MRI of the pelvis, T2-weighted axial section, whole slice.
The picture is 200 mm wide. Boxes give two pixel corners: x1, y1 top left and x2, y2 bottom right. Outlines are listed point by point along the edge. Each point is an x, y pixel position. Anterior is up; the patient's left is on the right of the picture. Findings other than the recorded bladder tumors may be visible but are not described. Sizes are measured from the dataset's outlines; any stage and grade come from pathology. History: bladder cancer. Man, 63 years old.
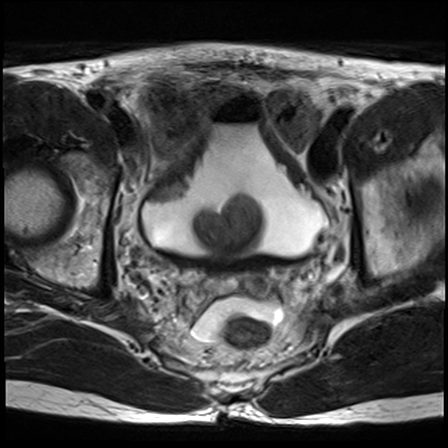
A mass is seen to the patient's right of the midline; it measures 20 x 11 mm on this slice.
Mass: outline 172,177 185,177 189,181 191,192 181,199 170,202 150,200 149,195.
Recorded pathology: non-muscle-invasive, T1.